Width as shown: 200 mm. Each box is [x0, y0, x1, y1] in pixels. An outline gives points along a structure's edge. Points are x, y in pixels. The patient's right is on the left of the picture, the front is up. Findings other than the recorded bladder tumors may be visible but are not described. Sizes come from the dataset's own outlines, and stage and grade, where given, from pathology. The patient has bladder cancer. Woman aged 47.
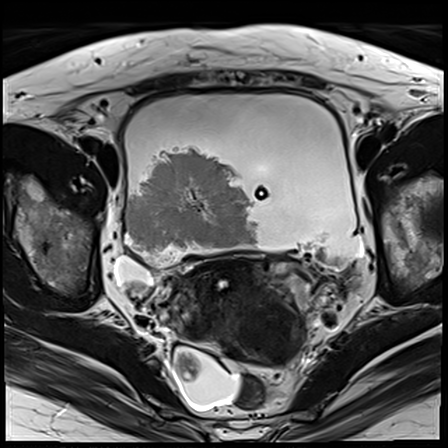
MRI of the pelvis, T2-weighted axial section, full field of view.
There are two recorded tumor areas on this image, sized in this plane. Area 1: 6.3 x 5.9 cm mainly to the patient's right of the midline. Area 2: 2.6 x 1.6 cm on the patient's left.
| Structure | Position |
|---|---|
| tumor area 1 | outline 175,144 209,150 241,168 242,178 231,184 242,185 254,202 249,217 255,219 258,245 175,251 168,242 154,254 132,248 125,230 130,192 146,175 150,156 |
| tumor area 2 | outline 325,230 329,235 322,240 322,247 326,248 328,254 352,254 350,262 345,269 329,268 315,256 312,248 297,247 298,242 321,238 |
Pathology recorded a low-grade, non-muscle-invasive tumor (pTa).